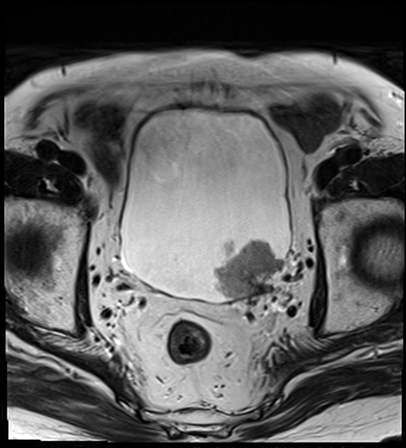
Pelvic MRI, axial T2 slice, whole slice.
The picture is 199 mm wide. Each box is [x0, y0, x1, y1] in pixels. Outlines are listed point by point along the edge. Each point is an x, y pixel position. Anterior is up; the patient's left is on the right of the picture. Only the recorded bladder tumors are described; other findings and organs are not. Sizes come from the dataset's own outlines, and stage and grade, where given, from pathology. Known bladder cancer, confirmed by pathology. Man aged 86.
[{"name": "tumor", "at": "box [213, 238, 283, 299]"}]
A tumor to the patient's left of the midline measures 37 x 31 mm in this plane.
Recorded pathology: non-muscle-invasive, T1.